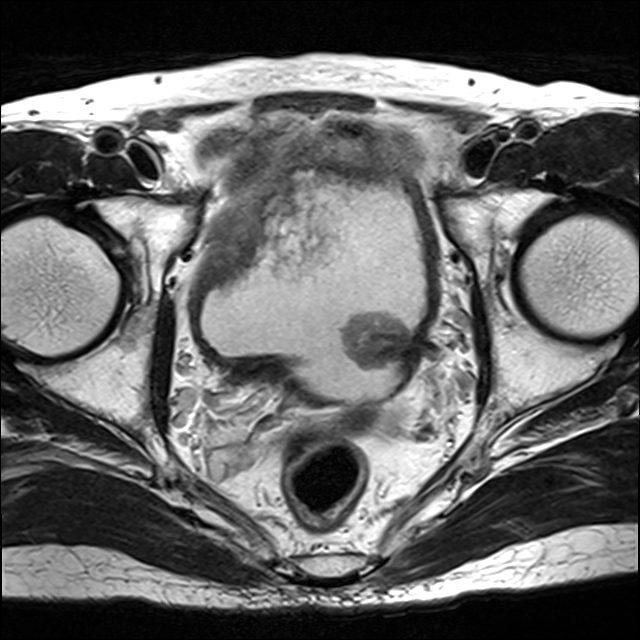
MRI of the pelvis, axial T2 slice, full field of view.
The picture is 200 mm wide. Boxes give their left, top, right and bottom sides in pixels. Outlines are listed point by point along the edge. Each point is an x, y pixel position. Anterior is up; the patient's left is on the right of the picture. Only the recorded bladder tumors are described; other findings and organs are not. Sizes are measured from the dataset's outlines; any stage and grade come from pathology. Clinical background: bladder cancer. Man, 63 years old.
Findings: A mass is seen on the patient's left; it measures 23 x 20 mm on this slice.
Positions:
- Mass: box left=339, top=311, right=410, bottom=370
Pathology result: pTa, non-invasive papillary carcinoma; low grade.